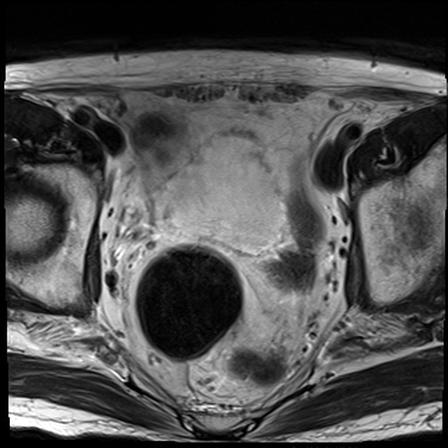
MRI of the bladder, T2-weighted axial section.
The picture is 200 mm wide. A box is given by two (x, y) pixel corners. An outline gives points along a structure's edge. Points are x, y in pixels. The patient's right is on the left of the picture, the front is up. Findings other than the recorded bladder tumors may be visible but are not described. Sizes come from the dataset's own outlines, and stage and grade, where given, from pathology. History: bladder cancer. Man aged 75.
A tumor is seen to the patient's right of the midline; it measures 7 x 6 mm on this slice. This slice lies above its largest section.
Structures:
- Tumor: box (162, 204)-(175, 217)